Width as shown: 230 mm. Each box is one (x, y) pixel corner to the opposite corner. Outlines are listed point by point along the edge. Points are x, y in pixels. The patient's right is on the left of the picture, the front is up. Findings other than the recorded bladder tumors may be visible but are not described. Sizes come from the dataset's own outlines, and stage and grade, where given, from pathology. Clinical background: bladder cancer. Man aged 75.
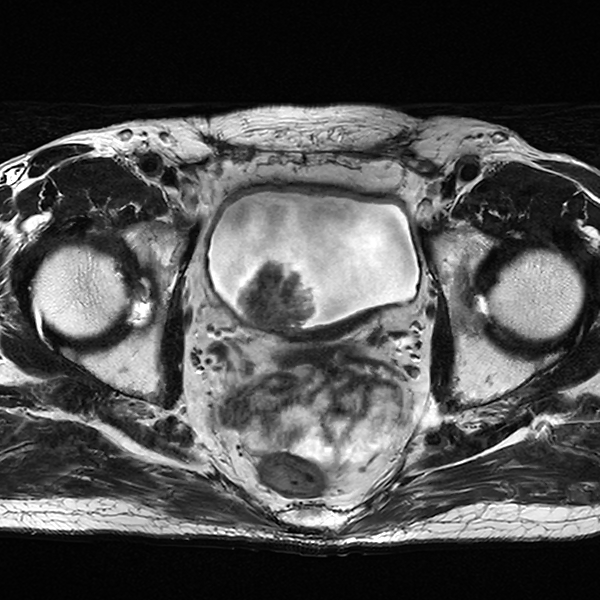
MRI of the bladder, T2-weighted axial section, full field of view.
A tumor measures 3.1 x 2.7 cm in this plane.
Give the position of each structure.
The tumor lies at outline 271,258 283,264 285,279 291,272 298,272 312,294 313,311 298,327 289,330 254,323 237,304 237,292.
Pathology recorded a high-grade, muscle-invasive tumor (pT3).